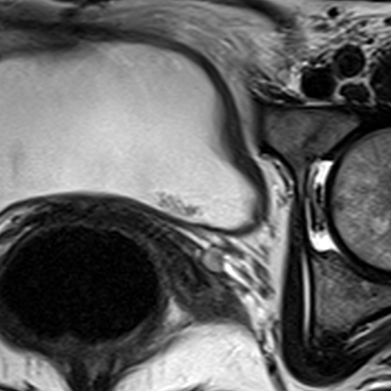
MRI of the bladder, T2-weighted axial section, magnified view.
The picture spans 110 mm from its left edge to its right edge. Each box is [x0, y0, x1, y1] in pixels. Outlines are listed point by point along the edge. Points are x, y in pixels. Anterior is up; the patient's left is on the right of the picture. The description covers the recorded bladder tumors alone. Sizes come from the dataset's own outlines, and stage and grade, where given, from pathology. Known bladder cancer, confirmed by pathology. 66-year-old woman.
The bladder tumor lies at box [149, 192, 204, 220].
There is a bladder tumor to the patient's left of the midline, 17 x 7 mm on this image.
Pathology recorded a low-grade, non-muscle-invasive tumor (pTa).